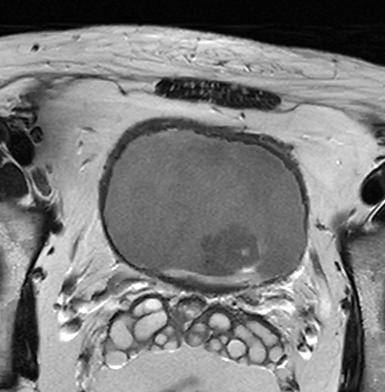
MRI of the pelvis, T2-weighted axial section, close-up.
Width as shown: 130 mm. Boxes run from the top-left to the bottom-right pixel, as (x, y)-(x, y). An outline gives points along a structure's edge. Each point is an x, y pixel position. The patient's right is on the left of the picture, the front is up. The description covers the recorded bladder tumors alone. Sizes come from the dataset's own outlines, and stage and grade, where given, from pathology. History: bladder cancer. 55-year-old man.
There is a bladder mass, 22 x 18 mm on this image.
Structures:
- Bladder mass: box (199, 223)-(258, 277)
Recorded pathology: non-muscle-invasive, Ta.